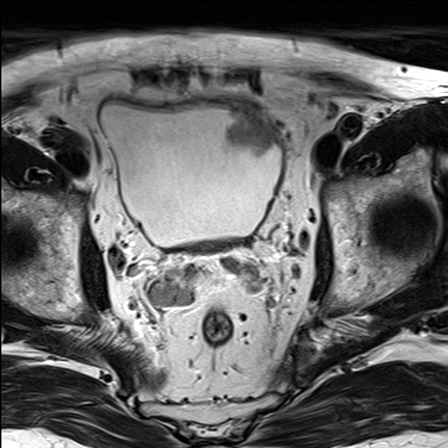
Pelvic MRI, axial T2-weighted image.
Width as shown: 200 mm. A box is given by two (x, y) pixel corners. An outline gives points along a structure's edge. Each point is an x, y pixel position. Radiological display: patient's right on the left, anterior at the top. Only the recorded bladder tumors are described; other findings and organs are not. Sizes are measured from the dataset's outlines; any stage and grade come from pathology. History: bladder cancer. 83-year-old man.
[{"name": "bladder tumor", "at": "outline (231, 109) (245, 112) (272, 135) (272, 143) (265, 153) (254, 156) (247, 149) (234, 149) (226, 142) (227, 125) (233, 121) (228, 114)"}]
There is a bladder tumor, 2.5 x 1.9 cm on this image.